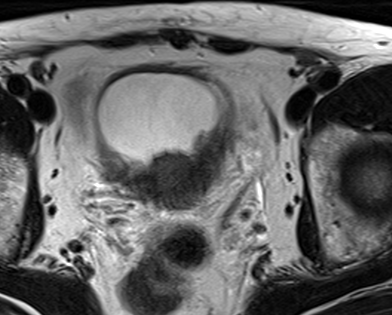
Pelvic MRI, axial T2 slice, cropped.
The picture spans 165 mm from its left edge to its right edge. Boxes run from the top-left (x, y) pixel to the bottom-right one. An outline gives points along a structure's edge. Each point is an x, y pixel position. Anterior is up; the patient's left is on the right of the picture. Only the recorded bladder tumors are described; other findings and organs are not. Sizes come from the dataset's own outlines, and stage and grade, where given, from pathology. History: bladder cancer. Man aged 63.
A mass measures 64 x 36 mm in this plane.
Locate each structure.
The mass is seen at outline 218,122 245,132 235,141 236,150 226,155 218,177 195,206 158,208 152,198 134,192 117,180 101,180 100,160 109,147 125,158 138,158 147,163 155,152 162,152 165,147 190,152 199,128 208,132.
On pathology this was muscle-invasive (T2, invading muscle) and high grade.